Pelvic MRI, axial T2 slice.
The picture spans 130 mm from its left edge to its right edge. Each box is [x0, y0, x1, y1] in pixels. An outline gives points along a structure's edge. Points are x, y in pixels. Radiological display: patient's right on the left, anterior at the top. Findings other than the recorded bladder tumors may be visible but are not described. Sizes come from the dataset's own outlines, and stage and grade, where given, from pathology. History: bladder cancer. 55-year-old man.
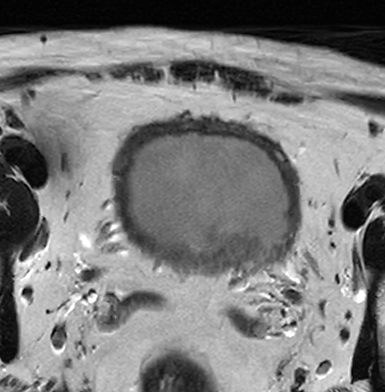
A bladder mass measures 21 x 14 mm in this plane. It is larger on other slices.
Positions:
- Bladder mass: outline 221,219 239,221 254,230 264,240 265,250 247,255 204,254 204,241 208,228 214,221